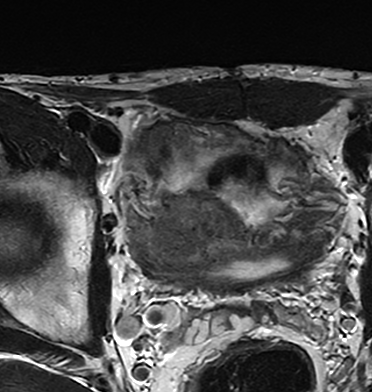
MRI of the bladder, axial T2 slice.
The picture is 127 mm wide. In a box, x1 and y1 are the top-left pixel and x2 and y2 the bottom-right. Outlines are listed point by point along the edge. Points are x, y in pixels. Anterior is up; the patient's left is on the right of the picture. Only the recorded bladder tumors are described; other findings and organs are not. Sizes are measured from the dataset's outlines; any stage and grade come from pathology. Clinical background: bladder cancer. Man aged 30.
Findings: There is a bladder mass on the patient's right, 4.1 x 2.8 cm on this image.
Positions:
- Bladder mass: outline 186,192 221,200 245,226 243,247 206,271 155,267 126,235 129,224 151,220 161,204
Pathology: muscle-invasive bladder cancer, pT3, high grade.